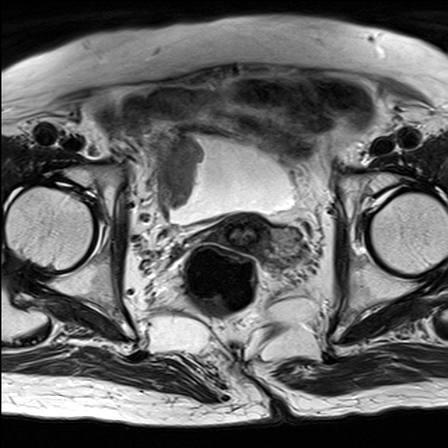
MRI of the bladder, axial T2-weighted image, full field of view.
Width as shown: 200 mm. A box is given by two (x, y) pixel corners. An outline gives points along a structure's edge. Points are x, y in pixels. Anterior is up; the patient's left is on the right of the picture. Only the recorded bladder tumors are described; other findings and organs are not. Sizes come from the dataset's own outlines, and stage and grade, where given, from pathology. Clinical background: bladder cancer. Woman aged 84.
There is a mass to the patient's right of the midline, 3.5 x 1.6 cm on this image.
The mass occupies outline (181, 135) (196, 137) (203, 149) (203, 160) (198, 163) (198, 178) (188, 200) (178, 210) (171, 210) (164, 205) (163, 184) (168, 179) (170, 160).
Pathology recorded a high-grade, muscle-invasive tumor (pT3).